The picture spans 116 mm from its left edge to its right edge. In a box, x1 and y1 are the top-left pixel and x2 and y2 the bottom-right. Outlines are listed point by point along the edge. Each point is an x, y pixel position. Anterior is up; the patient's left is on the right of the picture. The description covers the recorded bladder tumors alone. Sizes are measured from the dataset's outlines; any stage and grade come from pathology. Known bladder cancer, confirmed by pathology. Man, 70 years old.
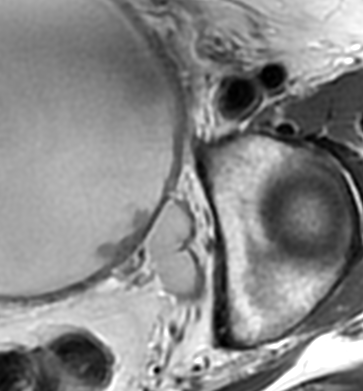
MRI of the bladder, axial T2 slice, magnified view.
Findings: A mass is seen on the patient's left; it measures 2.4 x 1.0 cm on this slice. Its largest section is on another slice.
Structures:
- Mass: outline 144,210 149,213 138,241 129,250 129,255 113,268 107,270 109,259 96,252 102,244 107,246 118,244 133,228 133,217